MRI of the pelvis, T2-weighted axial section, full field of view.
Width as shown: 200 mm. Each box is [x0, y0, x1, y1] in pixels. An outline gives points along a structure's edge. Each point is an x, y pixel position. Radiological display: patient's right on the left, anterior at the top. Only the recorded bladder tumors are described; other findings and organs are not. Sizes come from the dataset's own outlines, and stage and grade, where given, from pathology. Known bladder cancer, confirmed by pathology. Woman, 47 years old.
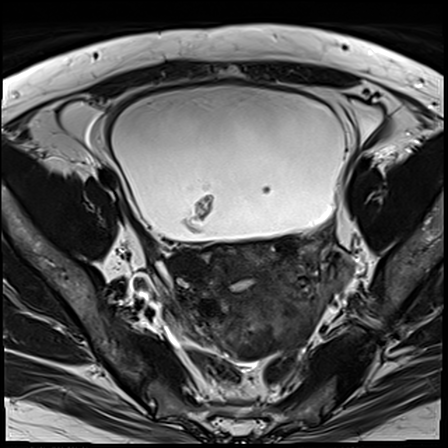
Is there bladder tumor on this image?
There is a mass, 2.1 x 1.3 cm on this image. This slice lies above its largest section.
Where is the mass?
Outline 205,192 213,192 212,205 205,220 199,220 198,223 206,227 207,231 203,234 196,234 181,221 182,217 193,209 196,199.